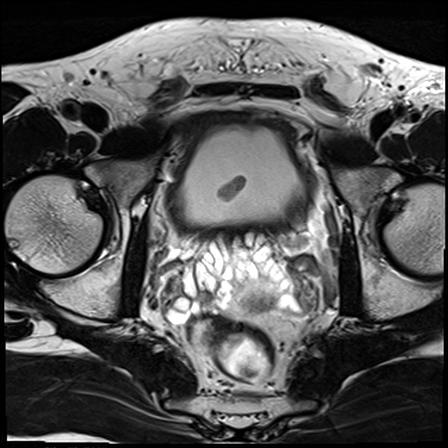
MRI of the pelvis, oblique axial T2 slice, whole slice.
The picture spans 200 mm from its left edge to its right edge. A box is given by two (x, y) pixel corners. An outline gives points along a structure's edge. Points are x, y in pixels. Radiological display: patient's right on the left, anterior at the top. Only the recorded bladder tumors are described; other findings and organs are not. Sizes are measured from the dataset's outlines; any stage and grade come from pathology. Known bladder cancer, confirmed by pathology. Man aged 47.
The tumor is seen at outline (237, 175) (242, 175) (245, 178) (247, 181) (244, 186) (228, 202) (221, 200) (216, 193) (220, 185) (231, 181).
A tumor measures 16 x 9 mm in this plane.
On pathology this was non-muscle-invasive (Ta, non-invasive papillary carcinoma) and low grade.